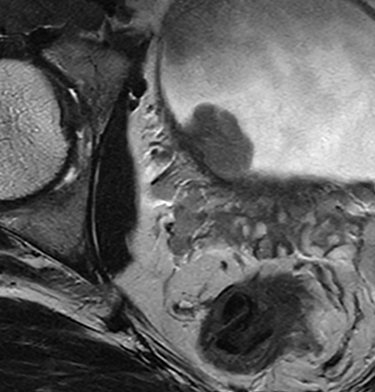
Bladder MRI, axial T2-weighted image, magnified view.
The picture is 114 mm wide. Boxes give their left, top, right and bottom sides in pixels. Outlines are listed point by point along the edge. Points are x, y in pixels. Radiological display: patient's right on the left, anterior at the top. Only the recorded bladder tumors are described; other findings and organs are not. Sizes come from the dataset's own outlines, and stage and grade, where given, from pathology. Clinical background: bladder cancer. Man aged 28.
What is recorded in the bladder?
A tumor is seen on the patient's right; it measures 26 x 18 mm on this slice. This slice lies below its largest section.
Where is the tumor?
Box left=180, top=102, right=253, bottom=182.